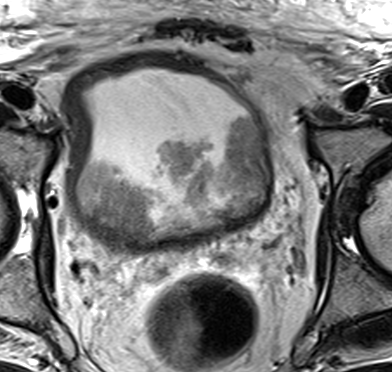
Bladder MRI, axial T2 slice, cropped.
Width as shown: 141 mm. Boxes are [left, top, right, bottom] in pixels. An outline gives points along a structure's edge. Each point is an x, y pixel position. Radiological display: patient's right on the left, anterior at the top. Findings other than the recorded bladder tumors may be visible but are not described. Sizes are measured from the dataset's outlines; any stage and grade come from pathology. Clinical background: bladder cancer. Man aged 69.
A bladder mass measures 71 x 42 mm in this plane.
The bladder mass lies at box [76, 114, 264, 238].
Pathology: non-muscle-invasive bladder cancer, pTa, low grade.